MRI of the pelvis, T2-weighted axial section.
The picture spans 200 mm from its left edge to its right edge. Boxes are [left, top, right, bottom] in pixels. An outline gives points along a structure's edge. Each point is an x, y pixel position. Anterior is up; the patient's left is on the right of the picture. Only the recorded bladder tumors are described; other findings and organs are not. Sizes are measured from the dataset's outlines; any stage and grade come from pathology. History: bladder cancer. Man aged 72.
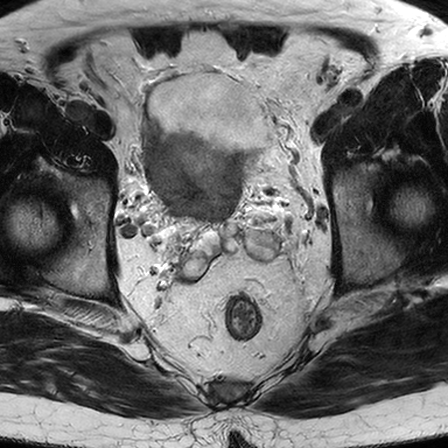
A tumor measures 5.8 x 5.0 cm in this plane.
[{"name": "tumor", "at": "outline 152,114 172,134 194,132 228,147 260,149 243,168 240,197 224,218 168,214 160,203 141,160 144,119"}]
Recorded pathology: muscle-invasive, T4.